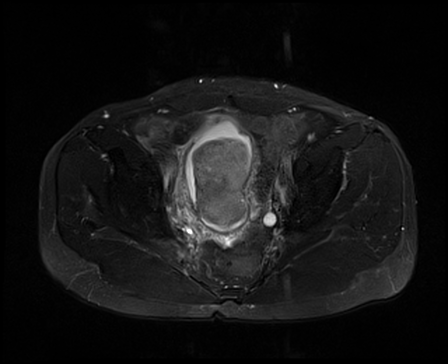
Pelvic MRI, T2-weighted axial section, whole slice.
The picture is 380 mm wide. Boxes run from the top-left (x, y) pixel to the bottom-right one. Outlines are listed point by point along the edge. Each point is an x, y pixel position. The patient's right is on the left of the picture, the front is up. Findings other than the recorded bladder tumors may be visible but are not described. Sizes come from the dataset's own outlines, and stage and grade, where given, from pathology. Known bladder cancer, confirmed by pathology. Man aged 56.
Findings: There is a mass, 7.7 x 5.5 cm on this image.
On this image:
- Mass: box (192, 136) to (248, 224)
Pathology recorded a high-grade, muscle-invasive tumor (pT2).